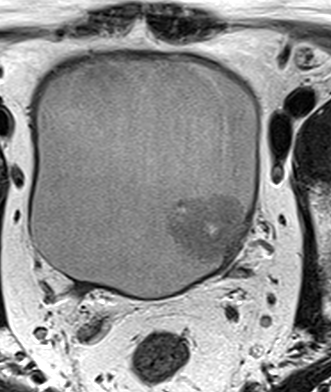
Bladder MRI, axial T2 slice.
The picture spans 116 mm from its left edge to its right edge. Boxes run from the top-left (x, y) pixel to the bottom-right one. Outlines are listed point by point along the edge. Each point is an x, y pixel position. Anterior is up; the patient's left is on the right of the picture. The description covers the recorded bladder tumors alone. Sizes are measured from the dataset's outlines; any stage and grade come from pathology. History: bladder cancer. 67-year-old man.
There is a mass to the patient's left of the midline, 3.1 x 2.8 cm on this image.
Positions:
- Mass: outline 198,196 235,196 240,207 242,233 228,248 224,269 198,265 162,230 168,205
On pathology this was non-muscle-invasive (Ta, non-invasive papillary carcinoma) and high grade.